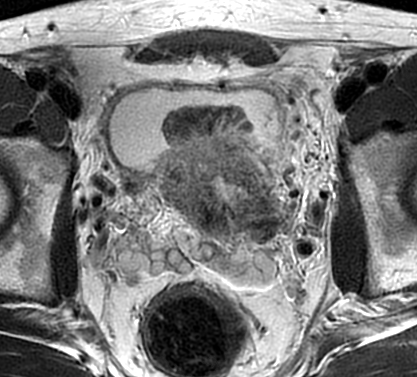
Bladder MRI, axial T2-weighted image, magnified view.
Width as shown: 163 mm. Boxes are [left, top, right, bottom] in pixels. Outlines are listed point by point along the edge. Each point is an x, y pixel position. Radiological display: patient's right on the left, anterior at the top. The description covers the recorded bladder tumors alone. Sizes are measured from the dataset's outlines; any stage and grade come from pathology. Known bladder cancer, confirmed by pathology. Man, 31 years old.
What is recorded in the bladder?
There is a tumor, 6.5 x 4.8 cm on this image.
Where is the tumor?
Outline 184,105 245,110 255,131 252,148 269,168 284,206 284,224 270,241 206,235 160,195 153,166 171,150 161,127 169,112.
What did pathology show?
Pathology recorded a high-grade, muscle-invasive tumor (pT4).